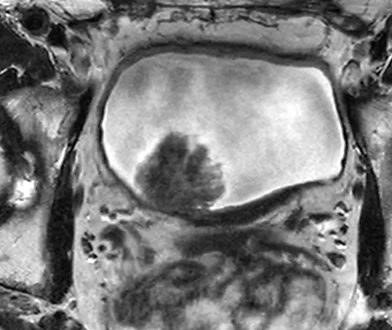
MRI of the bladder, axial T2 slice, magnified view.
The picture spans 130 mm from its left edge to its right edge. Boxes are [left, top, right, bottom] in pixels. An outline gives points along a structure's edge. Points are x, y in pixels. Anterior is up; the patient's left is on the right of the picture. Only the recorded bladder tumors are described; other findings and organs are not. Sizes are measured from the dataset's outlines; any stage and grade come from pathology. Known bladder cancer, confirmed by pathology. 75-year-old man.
A mass is seen; it measures 31 x 27 mm on this slice.
Mass: outline 174,129 188,136 190,153 197,145 205,145 221,171 223,190 205,209 195,212 155,204 135,182 135,168.
On pathology this was muscle-invasive (T3, invading perivesical tissue) and high grade.